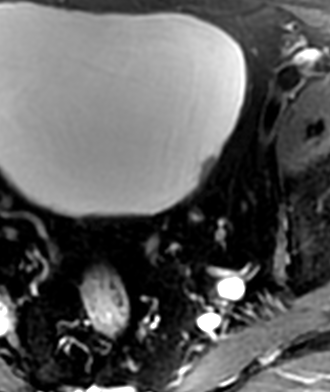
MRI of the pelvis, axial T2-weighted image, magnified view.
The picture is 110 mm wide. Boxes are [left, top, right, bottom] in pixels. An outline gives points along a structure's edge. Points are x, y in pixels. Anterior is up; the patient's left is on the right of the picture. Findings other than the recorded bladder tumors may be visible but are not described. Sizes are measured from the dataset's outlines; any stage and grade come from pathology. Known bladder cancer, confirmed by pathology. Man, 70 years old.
A bladder mass on the patient's left measures 1.1 x 0.5 cm in this plane. This slice lies below its largest section.
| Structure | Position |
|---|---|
| bladder mass | box [199, 156, 215, 185] |